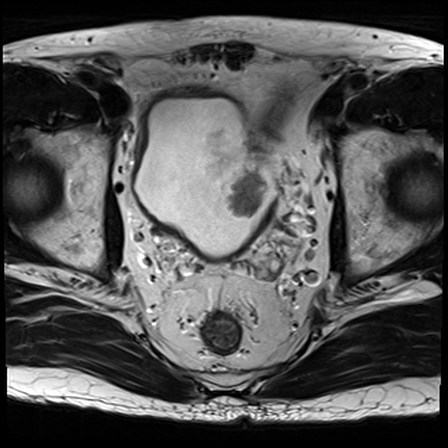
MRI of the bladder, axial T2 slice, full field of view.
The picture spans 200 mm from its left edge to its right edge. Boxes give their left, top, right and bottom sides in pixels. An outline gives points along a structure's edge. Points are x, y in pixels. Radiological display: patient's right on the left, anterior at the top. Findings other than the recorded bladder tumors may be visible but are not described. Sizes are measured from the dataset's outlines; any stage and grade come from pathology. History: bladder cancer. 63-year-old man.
The tumor lies at outline (242, 164) (248, 170) (258, 167) (258, 172) (266, 181) (261, 203) (248, 219) (235, 217) (226, 209) (226, 195) (231, 192) (230, 185) (242, 174).
A tumor measures 25 x 16 mm in this plane.
Pathology result: pT1, invading subepithelial connective tissue; high grade.